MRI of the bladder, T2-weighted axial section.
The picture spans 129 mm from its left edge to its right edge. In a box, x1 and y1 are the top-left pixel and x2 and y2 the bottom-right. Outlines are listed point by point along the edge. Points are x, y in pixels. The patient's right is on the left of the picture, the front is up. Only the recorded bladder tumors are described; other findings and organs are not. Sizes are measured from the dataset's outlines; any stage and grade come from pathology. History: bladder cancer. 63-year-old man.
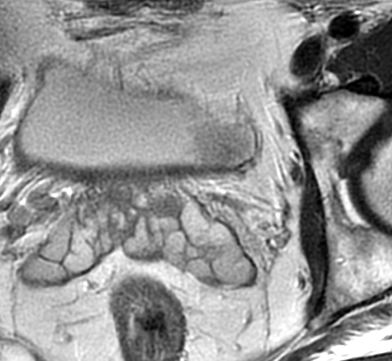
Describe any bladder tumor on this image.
A bladder mass is seen on the patient's left; it measures 2.3 x 1.8 cm on this slice.
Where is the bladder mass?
Outline 205,115 228,116 245,122 255,136 255,152 244,161 229,166 197,160 190,135 197,120.
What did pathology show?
On pathology this was non-muscle-invasive (Ta, non-invasive papillary carcinoma) and high grade.